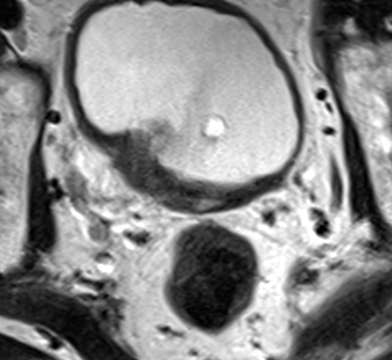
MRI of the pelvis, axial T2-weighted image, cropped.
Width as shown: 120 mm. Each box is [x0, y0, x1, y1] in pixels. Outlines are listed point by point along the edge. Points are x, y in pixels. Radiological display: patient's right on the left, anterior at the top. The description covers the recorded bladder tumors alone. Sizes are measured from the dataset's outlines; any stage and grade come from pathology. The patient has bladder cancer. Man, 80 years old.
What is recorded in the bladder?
A bladder mass is seen; it measures 1.2 x 1.1 cm on this slice. Its largest section is on another slice.
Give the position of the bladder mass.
Outline 152,117 160,117 168,121 173,130 171,138 152,154 148,142 138,130 146,119.